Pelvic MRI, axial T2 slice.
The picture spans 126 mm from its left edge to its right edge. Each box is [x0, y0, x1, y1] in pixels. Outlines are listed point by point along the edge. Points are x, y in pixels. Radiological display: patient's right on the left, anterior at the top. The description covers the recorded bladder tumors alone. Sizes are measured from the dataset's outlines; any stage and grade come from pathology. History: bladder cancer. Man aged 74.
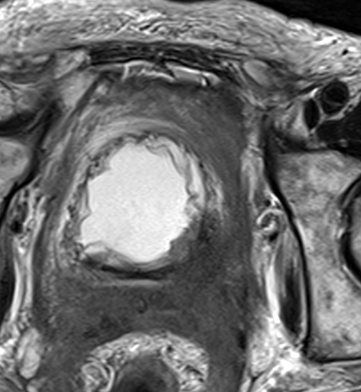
There is a bladder tumor, 2.3 x 0.9 cm on this image. Its largest section is on another slice.
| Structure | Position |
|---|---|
| bladder tumor | outline 201,208 205,208 207,212 201,230 198,234 198,241 178,260 171,264 167,259 167,246 171,239 |